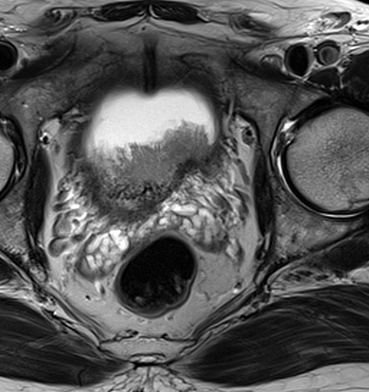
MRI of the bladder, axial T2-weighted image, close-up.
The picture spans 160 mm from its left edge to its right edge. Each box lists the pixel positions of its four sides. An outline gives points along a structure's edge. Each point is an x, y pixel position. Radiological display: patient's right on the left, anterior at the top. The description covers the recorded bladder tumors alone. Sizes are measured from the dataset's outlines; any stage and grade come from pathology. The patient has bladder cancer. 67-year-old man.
A bladder mass measures 53 x 30 mm in this plane. Its largest section is on another slice.
Bladder mass: box left=94, top=117, right=212, bottom=194.